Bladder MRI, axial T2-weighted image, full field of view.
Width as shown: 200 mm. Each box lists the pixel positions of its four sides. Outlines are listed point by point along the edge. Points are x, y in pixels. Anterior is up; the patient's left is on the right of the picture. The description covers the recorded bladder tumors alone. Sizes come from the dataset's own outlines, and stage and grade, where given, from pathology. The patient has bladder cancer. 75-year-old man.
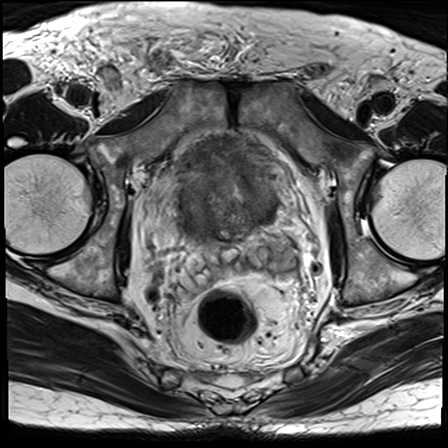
A bladder mass is seen; it measures 34 x 26 mm on this slice. Its largest section is on another slice.
The bladder mass lies at outline (216, 170) (227, 170) (234, 174) (231, 182) (219, 185) (207, 198) (209, 212) (220, 227) (220, 240) (191, 234) (186, 230) (181, 205) (191, 179) (199, 174).